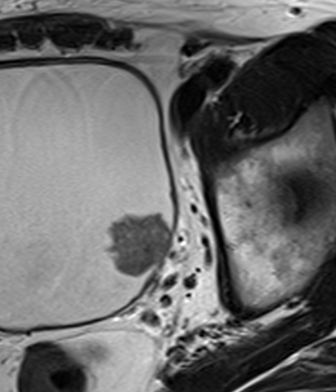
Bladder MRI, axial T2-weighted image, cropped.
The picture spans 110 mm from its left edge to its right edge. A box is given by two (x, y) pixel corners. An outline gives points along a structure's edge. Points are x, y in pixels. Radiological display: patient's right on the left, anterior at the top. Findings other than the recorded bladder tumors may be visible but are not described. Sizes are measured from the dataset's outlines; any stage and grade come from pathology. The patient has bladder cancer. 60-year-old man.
A tumor on the patient's left measures 25 x 21 mm in this plane.
Tumor: box (103, 210)-(171, 276).
Recorded pathology: non-muscle-invasive, Ta.